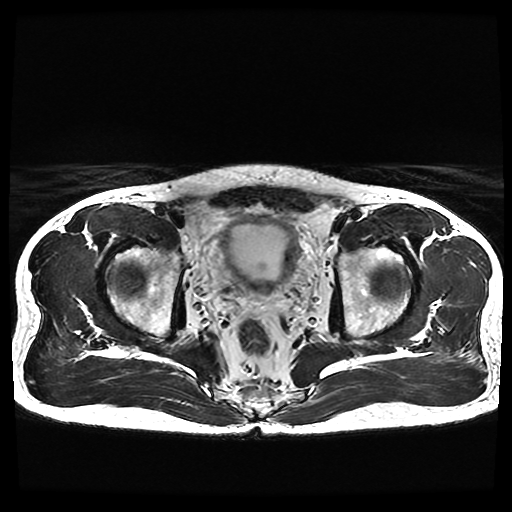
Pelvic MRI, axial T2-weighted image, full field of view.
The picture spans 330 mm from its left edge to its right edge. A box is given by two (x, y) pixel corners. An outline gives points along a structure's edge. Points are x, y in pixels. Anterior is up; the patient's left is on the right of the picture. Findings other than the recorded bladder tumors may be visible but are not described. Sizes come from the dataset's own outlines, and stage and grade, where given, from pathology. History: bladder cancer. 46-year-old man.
There is a bladder mass on the patient's left, 26 x 10 mm on this image.
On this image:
- Bladder mass: box (276, 243)-(296, 279)
Pathology recorded a high-grade, muscle-invasive tumor (pT4).